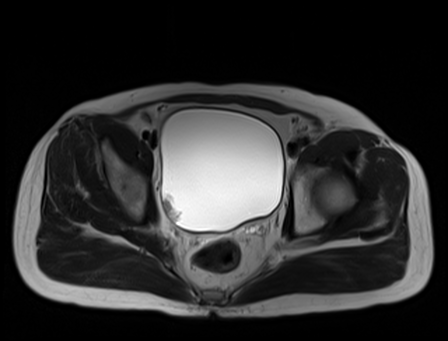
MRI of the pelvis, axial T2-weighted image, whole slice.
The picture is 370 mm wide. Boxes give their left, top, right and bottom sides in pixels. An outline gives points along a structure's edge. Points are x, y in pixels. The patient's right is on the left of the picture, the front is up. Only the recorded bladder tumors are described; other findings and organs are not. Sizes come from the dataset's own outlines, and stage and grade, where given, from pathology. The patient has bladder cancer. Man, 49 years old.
There is a bladder tumor on the patient's right, 26 x 13 mm on this image.
Bladder tumor: outline (167, 193) (171, 196) (174, 207) (181, 210) (179, 217) (177, 221) (171, 220) (168, 216) (168, 212) (167, 210) (165, 203) (163, 200) (165, 198) (165, 195).
Pathology result: pTa, non-invasive papillary carcinoma; low grade.